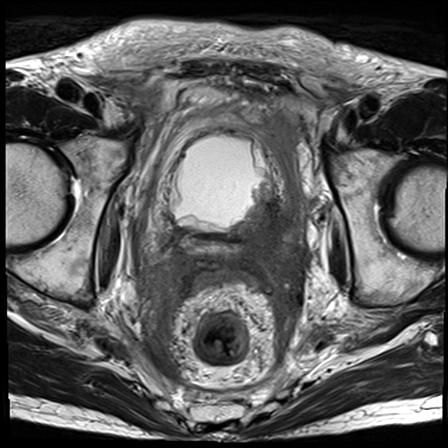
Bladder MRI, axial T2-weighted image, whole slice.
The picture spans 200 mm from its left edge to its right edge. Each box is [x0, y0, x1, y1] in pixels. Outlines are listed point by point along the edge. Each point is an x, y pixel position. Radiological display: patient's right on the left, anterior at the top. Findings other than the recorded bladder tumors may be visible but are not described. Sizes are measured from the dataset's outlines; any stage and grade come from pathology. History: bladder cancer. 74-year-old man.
The mass is seen at outline 258,182 265,182 272,191 270,224 265,230 259,230 245,238 230,235 230,226 251,203 254,186.
There is a mass, 2.9 x 1.6 cm on this image.
Pathology recorded a high-grade, muscle-invasive tumor (pT4).